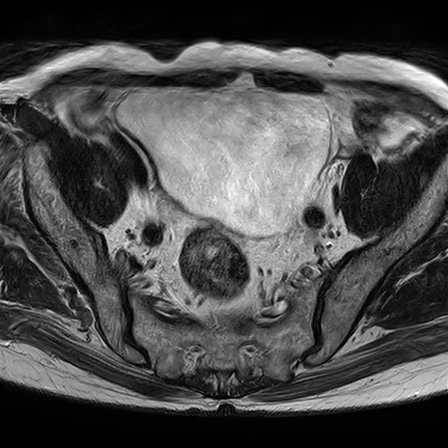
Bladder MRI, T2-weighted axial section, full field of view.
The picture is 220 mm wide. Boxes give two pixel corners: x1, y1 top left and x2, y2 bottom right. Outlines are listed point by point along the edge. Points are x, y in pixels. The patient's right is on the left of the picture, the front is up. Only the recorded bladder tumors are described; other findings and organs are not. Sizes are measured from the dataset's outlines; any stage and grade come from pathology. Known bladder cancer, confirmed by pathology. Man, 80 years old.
There is a mass to the patient's right of the midline, 14 x 5 mm on this image. This slice lies above its largest section.
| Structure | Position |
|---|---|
| mass | outline 155,185 160,186 171,194 176,202 167,201 155,193 152,190 |